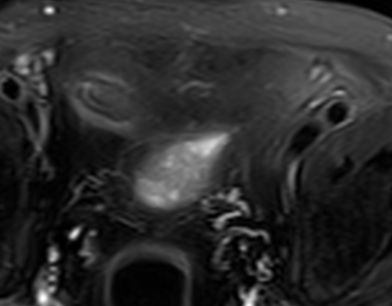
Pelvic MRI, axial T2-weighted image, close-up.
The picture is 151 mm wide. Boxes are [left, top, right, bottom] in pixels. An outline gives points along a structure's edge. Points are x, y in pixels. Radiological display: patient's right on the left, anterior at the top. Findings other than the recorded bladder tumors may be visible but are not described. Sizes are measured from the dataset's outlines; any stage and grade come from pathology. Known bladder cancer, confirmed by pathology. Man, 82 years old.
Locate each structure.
The tumor lies at outline 185,140 202,146 214,157 208,185 194,200 174,205 148,200 140,191 143,168.
A tumor measures 32 x 24 mm in this plane. Its largest section is on another slice.